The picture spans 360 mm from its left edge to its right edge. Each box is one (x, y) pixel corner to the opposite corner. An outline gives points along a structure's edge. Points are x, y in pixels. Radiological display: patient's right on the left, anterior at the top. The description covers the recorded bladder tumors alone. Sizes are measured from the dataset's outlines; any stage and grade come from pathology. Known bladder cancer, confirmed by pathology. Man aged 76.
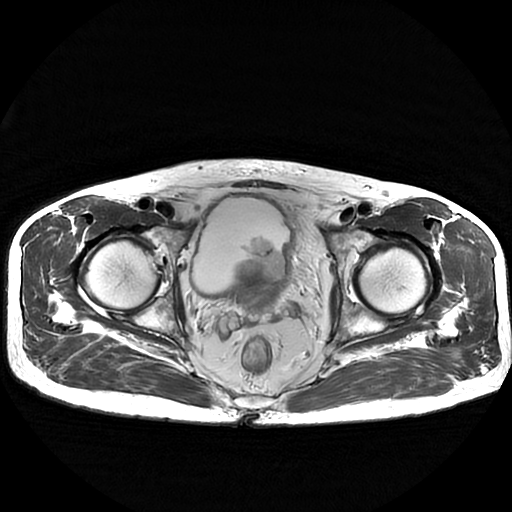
Bladder MRI, axial T2 slice, whole slice.
There is a mass, 3.8 x 3.2 cm on this image. It is larger on other slices.
[{"name": "mass", "at": "outline 256,237 265,239 283,257 283,243 288,242 290,244 291,262 283,272 280,279 275,282 266,281 260,261 253,254 244,252 240,249 241,245 247,244 250,240"}]